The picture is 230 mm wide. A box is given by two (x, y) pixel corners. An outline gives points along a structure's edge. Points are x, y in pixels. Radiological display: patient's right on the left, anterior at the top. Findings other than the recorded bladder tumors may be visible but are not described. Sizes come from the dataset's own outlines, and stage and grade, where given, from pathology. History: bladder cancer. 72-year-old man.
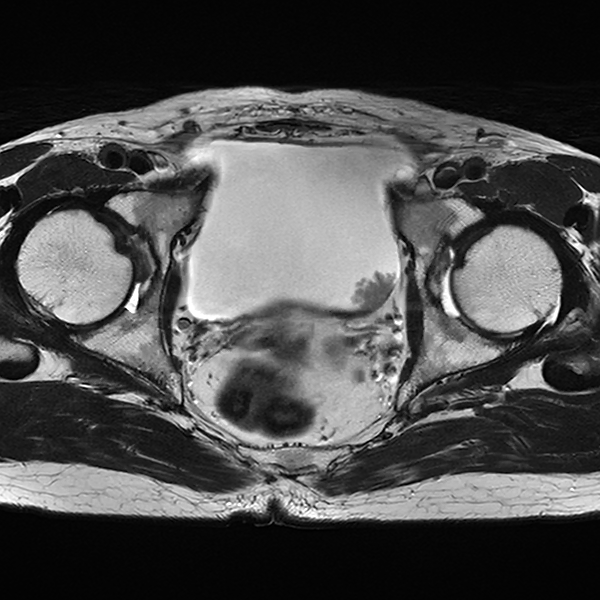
MRI of the bladder, axial T2 slice, full field of view.
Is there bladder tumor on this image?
A tumor is seen to the patient's left of the midline; it measures 2.2 x 1.4 cm on this slice.
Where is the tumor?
Box (350, 270)-(397, 314).
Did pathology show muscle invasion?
Pathology recorded a low-grade, non-muscle-invasive tumor (pTa).